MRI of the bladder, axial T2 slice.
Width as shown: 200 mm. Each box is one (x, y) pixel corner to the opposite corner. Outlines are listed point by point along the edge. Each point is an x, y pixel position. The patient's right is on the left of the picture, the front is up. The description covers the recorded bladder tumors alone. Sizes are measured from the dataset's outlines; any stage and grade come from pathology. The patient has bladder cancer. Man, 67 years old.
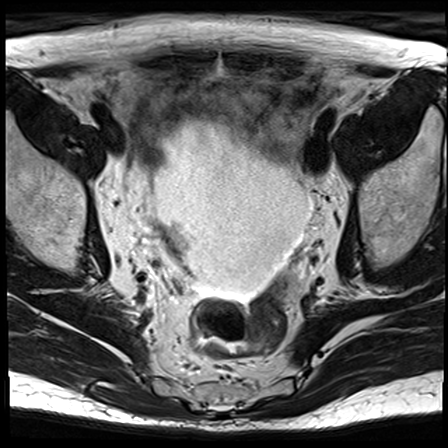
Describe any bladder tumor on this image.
A mass is seen to the patient's right of the midline; it measures 19 x 12 mm on this slice. This slice lies above its largest section.
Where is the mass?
Outline 172,217 182,220 188,231 195,235 195,245 188,251 186,256 182,256 177,251 172,234 165,227 165,221 170,221.